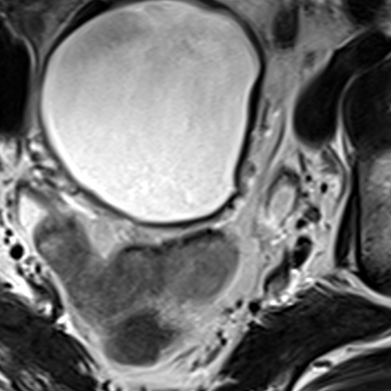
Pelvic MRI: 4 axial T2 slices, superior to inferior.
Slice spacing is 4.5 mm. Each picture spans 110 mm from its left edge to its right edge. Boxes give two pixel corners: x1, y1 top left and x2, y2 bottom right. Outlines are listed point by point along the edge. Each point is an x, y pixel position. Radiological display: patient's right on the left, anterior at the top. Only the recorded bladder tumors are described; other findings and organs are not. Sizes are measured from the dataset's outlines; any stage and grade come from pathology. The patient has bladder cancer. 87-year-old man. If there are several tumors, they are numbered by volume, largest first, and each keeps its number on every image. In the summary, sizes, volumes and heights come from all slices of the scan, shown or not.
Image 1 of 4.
The slice passes just above the recorded tumor.
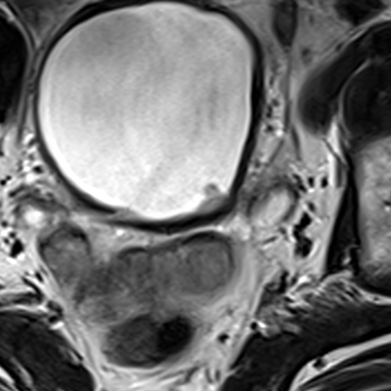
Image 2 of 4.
There is a bladder tumor, 12 x 9 mm on this image. Position: bladder tumor box x1=192 y1=185 x2=226 y2=213.
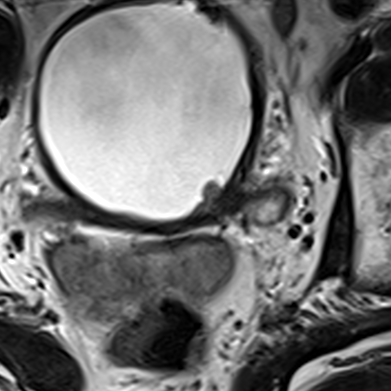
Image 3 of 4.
A bladder tumor is seen; it measures 13 x 7 mm on this slice. Position: bladder tumor box x1=189 y1=180 x2=222 y2=215.
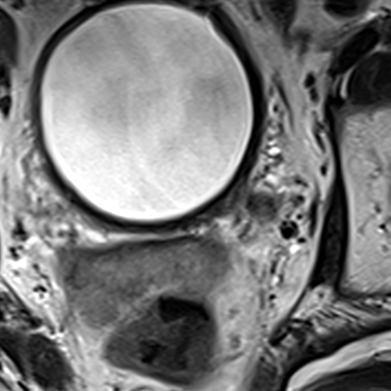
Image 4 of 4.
This image lies below the recorded tumor.
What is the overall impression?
- A single bladder tumor is recorded.
- The tumor: 13 x 7 mm; largest cross-section at or near image 3.
- Pathology result: pT1, invading subepithelial connective tissue; high grade.